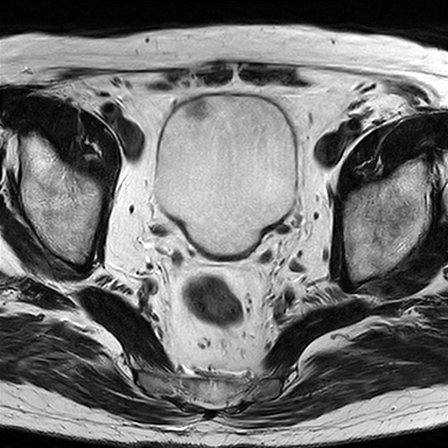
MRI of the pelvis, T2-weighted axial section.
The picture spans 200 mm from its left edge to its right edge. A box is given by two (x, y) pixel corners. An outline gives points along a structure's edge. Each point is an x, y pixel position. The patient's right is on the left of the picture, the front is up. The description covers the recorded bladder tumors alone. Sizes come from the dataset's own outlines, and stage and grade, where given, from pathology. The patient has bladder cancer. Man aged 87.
Findings: A bladder mass measures 1.2 x 1.0 cm in this plane.
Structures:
- Bladder mass: box (183, 98)-(208, 122)
Recorded pathology: non-muscle-invasive, Ta.